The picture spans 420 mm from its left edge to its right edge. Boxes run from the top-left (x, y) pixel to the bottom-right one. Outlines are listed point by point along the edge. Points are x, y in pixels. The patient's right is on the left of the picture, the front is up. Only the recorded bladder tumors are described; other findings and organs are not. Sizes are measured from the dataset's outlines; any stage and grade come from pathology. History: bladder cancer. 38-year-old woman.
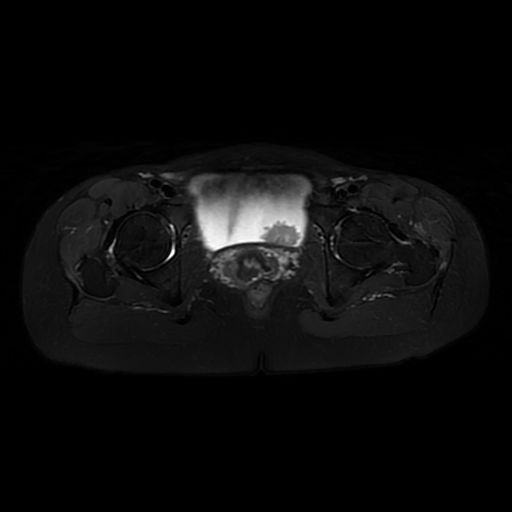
MRI of the bladder, T2-weighted axial section, full field of view.
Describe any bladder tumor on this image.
A bladder mass to the patient's left of the midline measures 3.4 x 2.2 cm in this plane.
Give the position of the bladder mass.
Box (260, 221) to (300, 245).
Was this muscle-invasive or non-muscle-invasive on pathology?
Pathology: non-muscle-invasive bladder cancer, pTa, high grade.